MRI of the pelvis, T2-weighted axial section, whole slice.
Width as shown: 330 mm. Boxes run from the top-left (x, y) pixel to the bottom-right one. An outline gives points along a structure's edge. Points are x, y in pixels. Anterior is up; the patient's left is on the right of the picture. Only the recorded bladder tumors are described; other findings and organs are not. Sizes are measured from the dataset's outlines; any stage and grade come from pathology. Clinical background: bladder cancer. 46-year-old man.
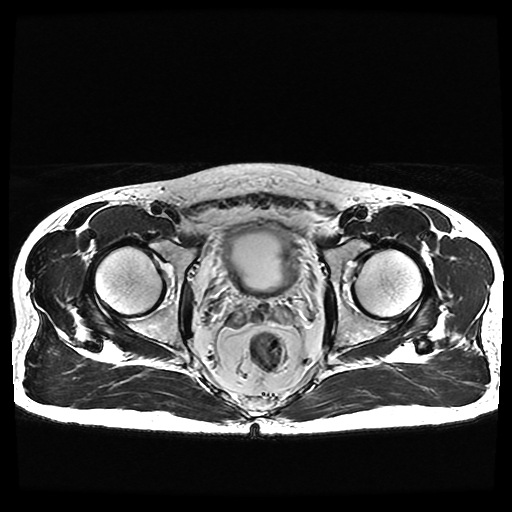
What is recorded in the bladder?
There is a bladder tumor to the patient's left of the midline, 34 x 17 mm on this image.
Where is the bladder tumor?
Box (269, 240) to (297, 291).
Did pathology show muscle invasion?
Pathology: muscle-invasive bladder cancer, pT4, high grade.